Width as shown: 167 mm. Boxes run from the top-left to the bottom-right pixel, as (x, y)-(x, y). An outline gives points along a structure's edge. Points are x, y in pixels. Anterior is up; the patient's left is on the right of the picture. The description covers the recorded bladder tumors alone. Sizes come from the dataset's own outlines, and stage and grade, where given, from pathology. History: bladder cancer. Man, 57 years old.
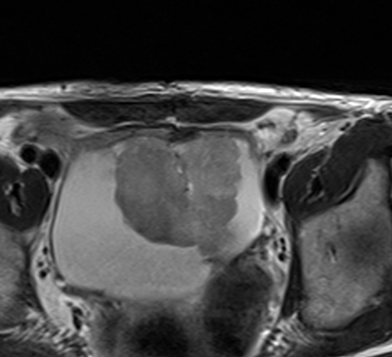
MRI of the pelvis, T2-weighted axial section, magnified view.
There is a bladder tumor, 68 x 60 mm on this image.
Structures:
- Bladder tumor: outline (201, 133) (231, 134) (240, 147) (238, 212) (228, 221) (235, 240) (219, 254) (140, 238) (120, 219) (115, 198) (111, 141) (127, 134) (191, 140)
On pathology this was muscle-invasive (T2, invading muscle) and low grade.